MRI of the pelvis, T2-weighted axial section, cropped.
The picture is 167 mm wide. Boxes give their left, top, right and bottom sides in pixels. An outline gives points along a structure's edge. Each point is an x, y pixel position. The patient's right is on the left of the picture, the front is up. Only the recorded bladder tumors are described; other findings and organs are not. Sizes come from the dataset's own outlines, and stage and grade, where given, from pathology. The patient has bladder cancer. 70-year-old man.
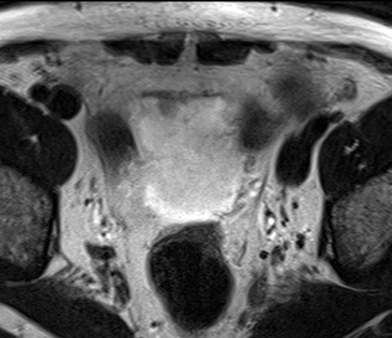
A bladder tumor measures 13 x 10 mm in this plane.
[{"name": "bladder tumor", "at": "box left=157, top=98, right=187, bottom=118"}]
Recorded pathology: non-muscle-invasive, Ta.